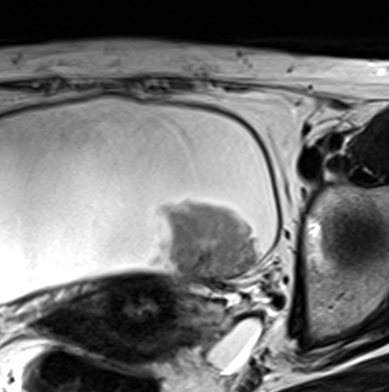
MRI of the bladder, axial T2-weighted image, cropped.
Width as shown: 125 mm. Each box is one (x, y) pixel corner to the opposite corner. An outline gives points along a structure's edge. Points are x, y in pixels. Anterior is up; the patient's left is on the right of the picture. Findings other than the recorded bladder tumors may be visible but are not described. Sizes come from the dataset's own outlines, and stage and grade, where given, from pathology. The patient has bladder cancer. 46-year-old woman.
Findings: A tumor is seen to the patient's left of the midline; it measures 38 x 27 mm on this slice.
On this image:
- Tumor: outline 191,197 235,212 253,232 261,253 237,276 193,278 150,263 169,224 156,206
Recorded pathology: non-muscle-invasive, Ta.